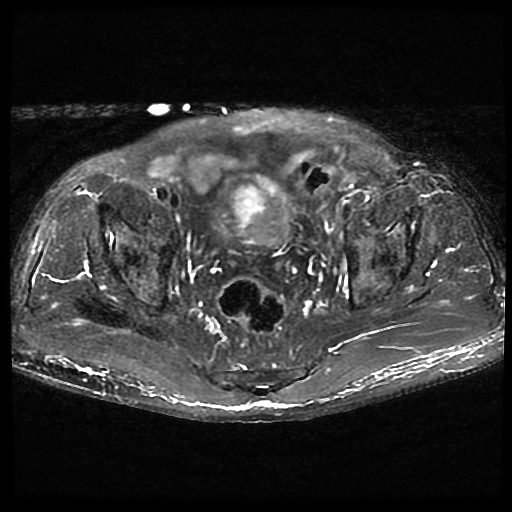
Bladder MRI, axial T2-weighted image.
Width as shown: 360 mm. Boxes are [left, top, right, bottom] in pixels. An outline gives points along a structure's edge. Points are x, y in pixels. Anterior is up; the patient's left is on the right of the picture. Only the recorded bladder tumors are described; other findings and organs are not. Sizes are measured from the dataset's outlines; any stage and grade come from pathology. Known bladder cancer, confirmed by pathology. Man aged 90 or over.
[{"name": "tumor", "at": "outline 256,172 260,172 288,188 289,200 286,204 288,216 285,223 288,231 277,247 270,247 251,236 241,237 246,225 251,222 252,215 261,214 267,206 266,198 272,196 266,190 266,186 259,183"}]
A tumor is seen; it measures 5.5 x 4.2 cm on this slice.
Pathology recorded a high-grade, muscle-invasive tumor (pT3).